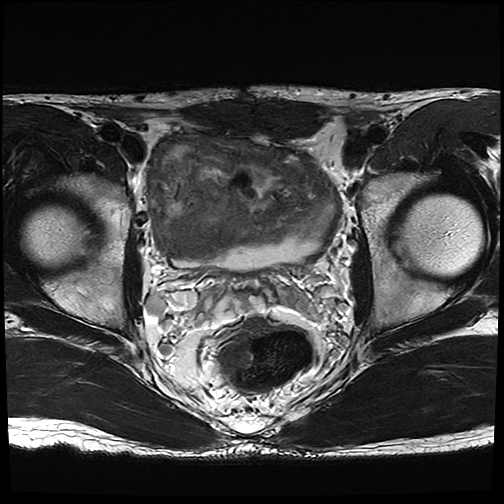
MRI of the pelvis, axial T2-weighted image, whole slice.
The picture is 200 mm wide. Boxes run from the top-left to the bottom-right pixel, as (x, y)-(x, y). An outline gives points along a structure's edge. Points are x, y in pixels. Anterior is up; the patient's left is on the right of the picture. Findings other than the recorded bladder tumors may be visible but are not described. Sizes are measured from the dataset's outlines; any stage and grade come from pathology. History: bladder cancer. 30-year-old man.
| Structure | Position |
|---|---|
| mass | outline (210, 178) (219, 179) (245, 202) (248, 225) (236, 242) (214, 251) (185, 254) (170, 241) (171, 230) (184, 204) |
A mass on the patient's right measures 3.4 x 2.8 cm in this plane.
On pathology this was muscle-invasive (T3, invading perivesical tissue) and high grade.